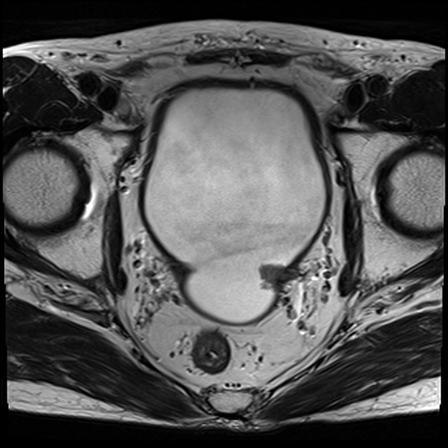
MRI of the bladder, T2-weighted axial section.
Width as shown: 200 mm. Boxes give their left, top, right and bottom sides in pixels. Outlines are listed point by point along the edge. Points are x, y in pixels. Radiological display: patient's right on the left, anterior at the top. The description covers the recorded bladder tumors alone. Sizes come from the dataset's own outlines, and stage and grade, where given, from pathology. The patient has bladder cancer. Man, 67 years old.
Findings: There is a mass to the patient's left of the midline, 15 x 15 mm on this image.
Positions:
- Mass: outline (262, 263) (280, 263) (283, 268) (286, 268) (277, 284) (277, 291) (261, 287) (259, 283) (262, 279) (259, 276) (258, 268)
Recorded pathology: non-muscle-invasive, Ta.